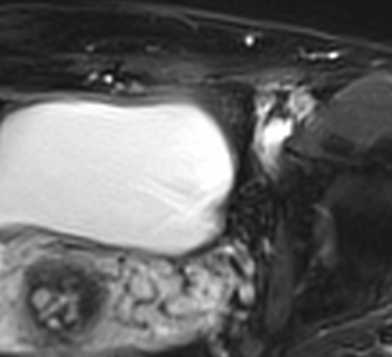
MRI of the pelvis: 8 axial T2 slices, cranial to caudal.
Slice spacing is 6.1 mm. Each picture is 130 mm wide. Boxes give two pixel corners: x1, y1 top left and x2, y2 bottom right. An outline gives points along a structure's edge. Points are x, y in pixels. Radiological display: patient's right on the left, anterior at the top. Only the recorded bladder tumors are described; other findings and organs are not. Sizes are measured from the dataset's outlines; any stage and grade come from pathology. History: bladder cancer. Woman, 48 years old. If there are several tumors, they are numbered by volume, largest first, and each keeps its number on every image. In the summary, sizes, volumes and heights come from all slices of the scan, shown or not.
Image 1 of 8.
The slice passes just above the recorded tumor.
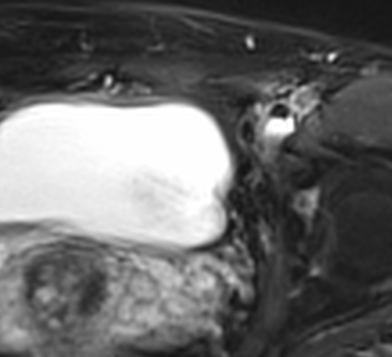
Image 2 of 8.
A tumor is seen on the patient's left; it measures 3.0 x 2.0 cm on this slice. Position: tumor box x1=122 y1=168 x2=196 y2=235.
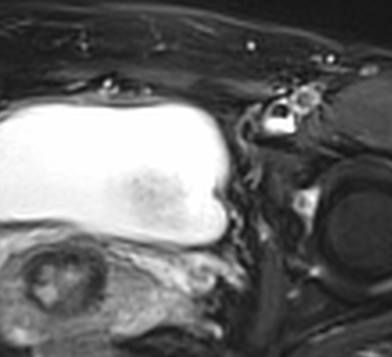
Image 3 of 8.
There is a tumor to the patient's left of the midline, 3.7 x 2.2 cm on this image. Position: tumor box x1=100 y1=168 x2=203 y2=235.
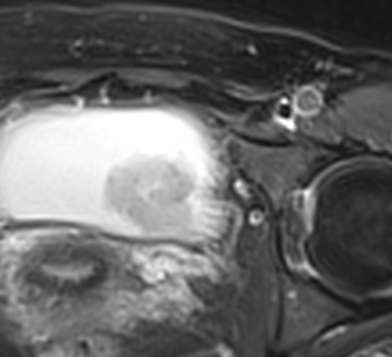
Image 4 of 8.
There is a tumor on the patient's left, 3.9 x 3.1 cm on this image. Position: tumor box x1=100 y1=150 x2=203 y2=239.
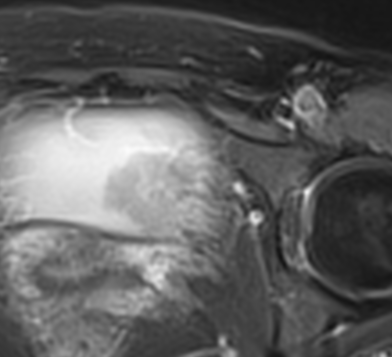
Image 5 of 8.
A tumor is seen on the patient's left; it measures 3.7 x 3.1 cm on this slice. Position: tumor box x1=104 y1=150 x2=210 y2=235.
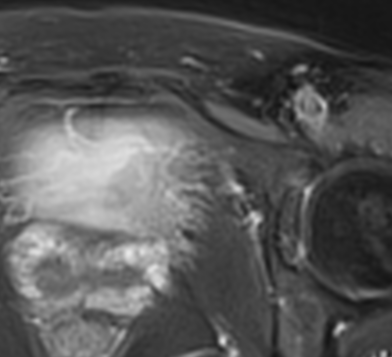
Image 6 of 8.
A tumor on the patient's left measures 3.3 x 3.0 cm in this plane. Position: tumor box x1=100 y1=147 x2=189 y2=232.
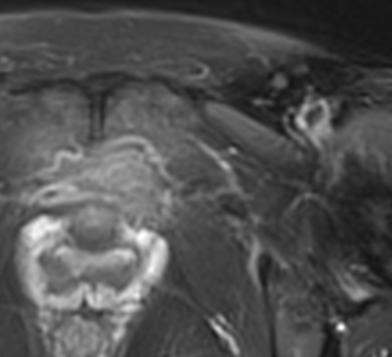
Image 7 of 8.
There is a tumor, 2.5 x 1.7 cm on this image. This slice lies below its largest section. Position: tumor box x1=86 y1=154 x2=160 y2=210.
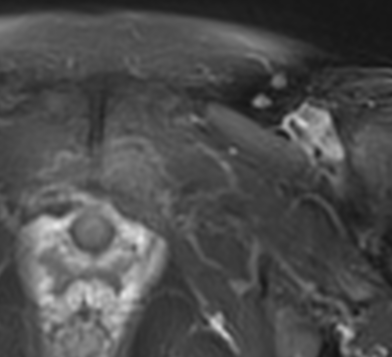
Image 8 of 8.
This image lies below the recorded tumor.
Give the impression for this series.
There is one recorded bladder tumor. The tumor: 3.7 x 3.1 x 3.7 cm on the patient's left, about 21 mL; largest cross-section at or near image 5. Pathology result: pT2, invading muscle; high grade.